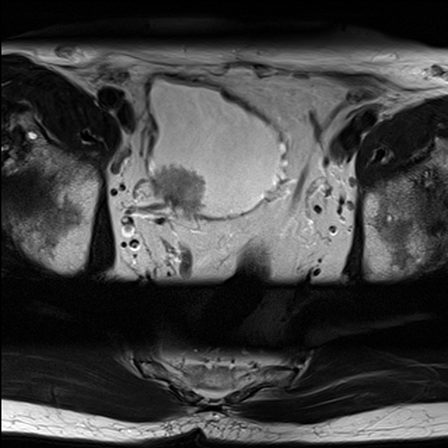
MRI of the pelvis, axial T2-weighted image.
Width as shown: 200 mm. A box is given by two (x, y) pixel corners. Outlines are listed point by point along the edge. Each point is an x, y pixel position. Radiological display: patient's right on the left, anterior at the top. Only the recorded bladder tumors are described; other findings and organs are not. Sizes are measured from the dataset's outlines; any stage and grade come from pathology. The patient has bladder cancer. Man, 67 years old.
Findings: There is a bladder mass on the patient's right, 2.7 x 1.9 cm on this image.
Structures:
- Bladder mass: box (153, 162)-(206, 212)
Pathology: non-muscle-invasive bladder cancer, pTa, low grade.